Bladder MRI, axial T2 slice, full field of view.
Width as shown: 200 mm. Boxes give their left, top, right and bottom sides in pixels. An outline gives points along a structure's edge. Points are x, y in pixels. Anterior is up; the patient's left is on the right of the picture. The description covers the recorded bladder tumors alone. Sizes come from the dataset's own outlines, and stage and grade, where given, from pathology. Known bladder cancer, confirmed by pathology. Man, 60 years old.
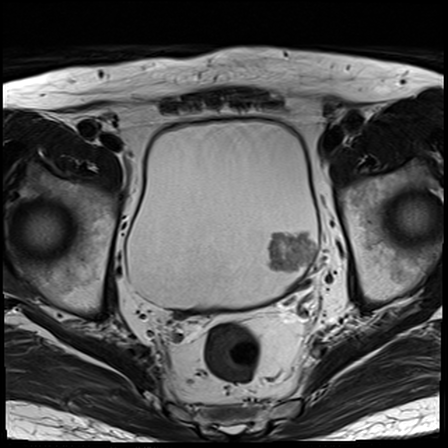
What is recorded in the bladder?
A mass to the patient's left of the midline measures 26 x 22 mm in this plane.
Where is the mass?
Box left=266, top=230, right=317, bottom=273.
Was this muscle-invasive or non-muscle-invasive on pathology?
Pathology: non-muscle-invasive bladder cancer, pTa, low grade.